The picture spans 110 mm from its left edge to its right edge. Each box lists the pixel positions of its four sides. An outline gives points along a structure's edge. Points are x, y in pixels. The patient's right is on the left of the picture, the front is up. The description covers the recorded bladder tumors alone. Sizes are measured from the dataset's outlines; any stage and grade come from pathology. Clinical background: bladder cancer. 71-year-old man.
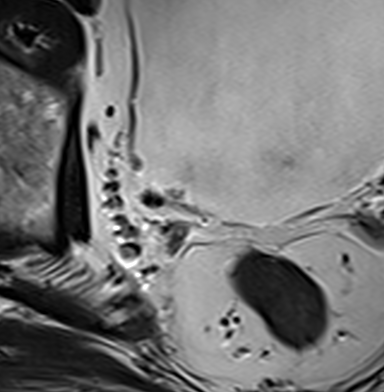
MRI of the bladder, axial T2-weighted image.
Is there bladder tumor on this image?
There are three recorded tumor areas on this image, sized in this plane. Area 1: 7 x 5 mm to the patient's right of the midline. Area 2: 6 x 3 mm to the patient's right of the midline, largest section on another slice. Area 3: 5 x 2 mm to the patient's right of the midline.
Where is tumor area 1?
Box left=163, top=190, right=184, bottom=201.
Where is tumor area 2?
Box left=132, top=154, right=143, bottom=172.
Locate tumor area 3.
Outline (150, 186) (157, 188) (159, 195) (147, 188).
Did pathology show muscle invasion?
Pathology, the same for each: non-muscle-invasive, pTa, high grade.